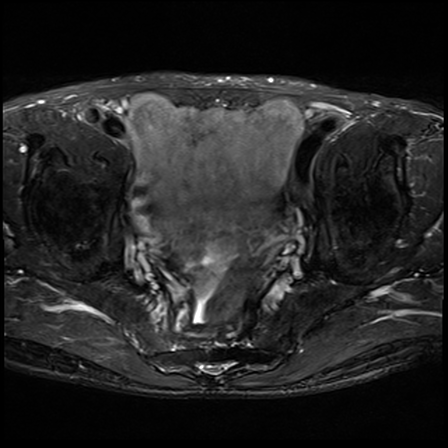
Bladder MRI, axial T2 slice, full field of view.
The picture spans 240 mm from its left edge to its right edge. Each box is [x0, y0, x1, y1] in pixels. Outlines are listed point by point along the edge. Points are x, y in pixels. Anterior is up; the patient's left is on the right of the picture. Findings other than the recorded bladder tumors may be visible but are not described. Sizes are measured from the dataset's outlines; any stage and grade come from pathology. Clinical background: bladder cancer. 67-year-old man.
There is a bladder mass, 2.8 x 1.9 cm on this image. Its largest section is on another slice.
The bladder mass lies at outline 192,223 203,224 198,234 206,242 206,254 195,262 174,265 171,261 171,247 182,230.